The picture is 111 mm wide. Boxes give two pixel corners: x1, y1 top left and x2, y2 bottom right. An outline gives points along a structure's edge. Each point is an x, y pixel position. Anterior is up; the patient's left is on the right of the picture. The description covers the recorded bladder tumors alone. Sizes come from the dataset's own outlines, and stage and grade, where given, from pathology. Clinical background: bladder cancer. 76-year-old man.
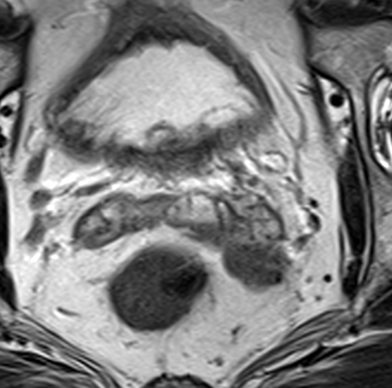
Pelvic MRI, axial T2-weighted image, magnified view.
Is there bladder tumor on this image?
A mass measures 2.0 x 0.8 cm in this plane.
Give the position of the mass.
Outline 159,120 170,122 181,131 197,124 210,124 210,126 208,133 197,133 190,140 181,140 166,129 157,129 146,142 144,129.
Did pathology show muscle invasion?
Pathology result: pT2, invading muscle; high grade.